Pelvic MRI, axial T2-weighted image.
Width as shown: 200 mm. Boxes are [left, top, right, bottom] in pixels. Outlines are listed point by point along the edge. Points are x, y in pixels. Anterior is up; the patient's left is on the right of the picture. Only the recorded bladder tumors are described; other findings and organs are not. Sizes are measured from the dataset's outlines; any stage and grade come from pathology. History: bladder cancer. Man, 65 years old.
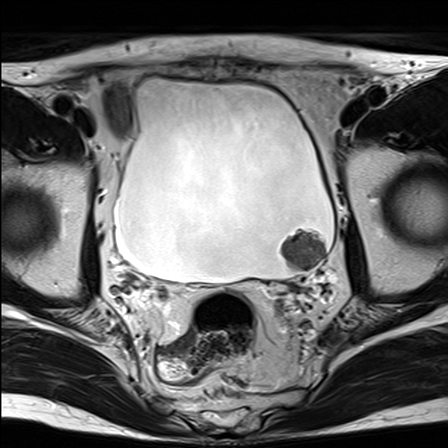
Findings: A bladder tumor is seen on the patient's left; it measures 2.2 x 2.0 cm on this slice.
Structures:
- Bladder tumor: box [279, 228, 325, 271]
On pathology this was non-muscle-invasive (T1, invading subepithelial connective tissue) and high grade.